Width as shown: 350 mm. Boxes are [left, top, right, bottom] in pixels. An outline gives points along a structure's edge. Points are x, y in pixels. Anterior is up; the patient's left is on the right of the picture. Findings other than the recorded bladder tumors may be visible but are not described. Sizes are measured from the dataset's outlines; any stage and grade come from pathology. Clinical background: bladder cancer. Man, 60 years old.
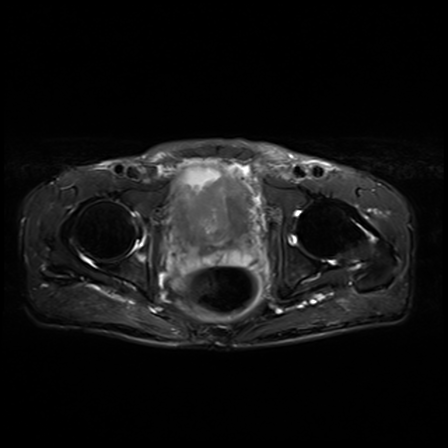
MRI of the pelvis, axial T2-weighted image, full field of view.
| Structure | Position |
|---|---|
| mass | box [174, 168, 254, 250] |
A mass measures 7.2 x 6.9 cm in this plane.
Recorded pathology: muscle-invasive, T4.